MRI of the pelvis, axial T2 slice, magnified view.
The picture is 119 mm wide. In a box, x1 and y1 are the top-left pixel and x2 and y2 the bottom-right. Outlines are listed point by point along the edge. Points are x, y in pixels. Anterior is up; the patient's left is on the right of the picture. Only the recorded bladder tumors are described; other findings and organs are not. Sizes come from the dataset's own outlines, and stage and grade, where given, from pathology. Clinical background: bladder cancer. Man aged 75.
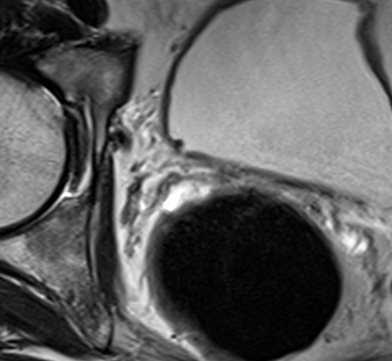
Findings: There is a bladder tumor to the patient's right of the midline, 4 x 3 mm on this image. Its largest section is on another slice.
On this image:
- Bladder tumor: box x1=172 y1=138 x2=184 y2=147